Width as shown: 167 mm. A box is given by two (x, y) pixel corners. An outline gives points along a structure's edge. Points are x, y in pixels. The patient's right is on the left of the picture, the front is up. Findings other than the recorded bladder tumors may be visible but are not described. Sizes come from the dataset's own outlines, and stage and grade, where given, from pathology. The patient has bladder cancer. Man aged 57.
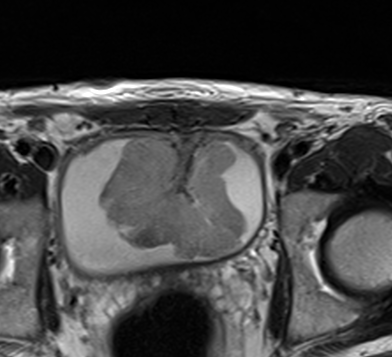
MRI of the pelvis, axial T2-weighted image, close-up.
Findings: A tumor is seen; it measures 6.9 x 5.9 cm on this slice.
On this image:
- Tumor: box (99, 132)-(244, 256)
Recorded pathology: muscle-invasive, T2.